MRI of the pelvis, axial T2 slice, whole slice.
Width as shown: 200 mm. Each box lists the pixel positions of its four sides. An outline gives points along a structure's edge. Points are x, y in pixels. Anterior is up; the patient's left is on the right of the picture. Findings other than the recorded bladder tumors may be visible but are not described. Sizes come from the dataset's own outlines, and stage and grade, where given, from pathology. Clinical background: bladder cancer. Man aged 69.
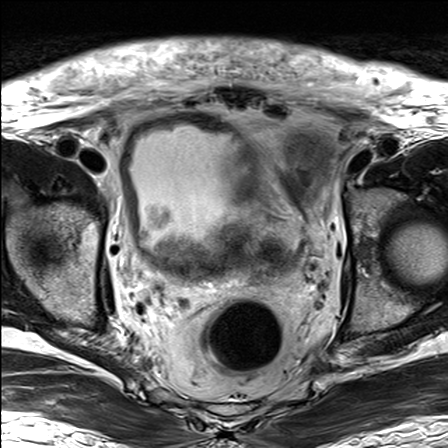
There are two recorded tumor areas on this image, sized in this plane. Area 1: 4.4 x 2.2 cm, largest section on another slice. Area 2: 2.1 x 1.6 cm to the patient's right of the midline.
Tumor area 1 occupies box left=153, top=211, right=244, bottom=264.
Tumor area 2: box left=139, top=203, right=173, bottom=241.